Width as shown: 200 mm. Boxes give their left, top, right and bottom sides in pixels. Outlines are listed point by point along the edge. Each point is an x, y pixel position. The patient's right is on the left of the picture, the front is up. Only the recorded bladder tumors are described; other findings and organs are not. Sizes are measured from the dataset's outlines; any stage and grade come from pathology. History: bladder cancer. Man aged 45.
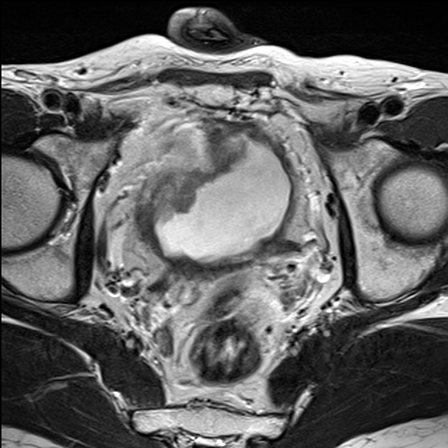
Pelvic MRI, axial T2-weighted image, full field of view.
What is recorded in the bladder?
A tumor is seen to the patient's right of the midline; it measures 2.6 x 1.6 cm on this slice.
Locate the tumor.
Box left=153, top=176, right=198, bottom=220.
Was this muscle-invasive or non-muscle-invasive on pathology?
Pathology result: pT1, invading subepithelial connective tissue; low grade.